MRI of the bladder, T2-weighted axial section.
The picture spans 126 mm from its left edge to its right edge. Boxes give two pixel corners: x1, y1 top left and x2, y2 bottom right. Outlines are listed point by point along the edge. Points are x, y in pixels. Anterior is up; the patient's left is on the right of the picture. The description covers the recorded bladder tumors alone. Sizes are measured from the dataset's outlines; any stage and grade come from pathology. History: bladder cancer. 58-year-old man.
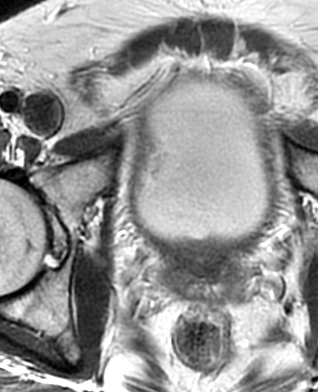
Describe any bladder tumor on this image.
A bladder tumor on the patient's right measures 2.5 x 0.8 cm in this plane. It is larger on other slices.
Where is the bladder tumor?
Box x1=132 y1=129 x2=157 y2=190.